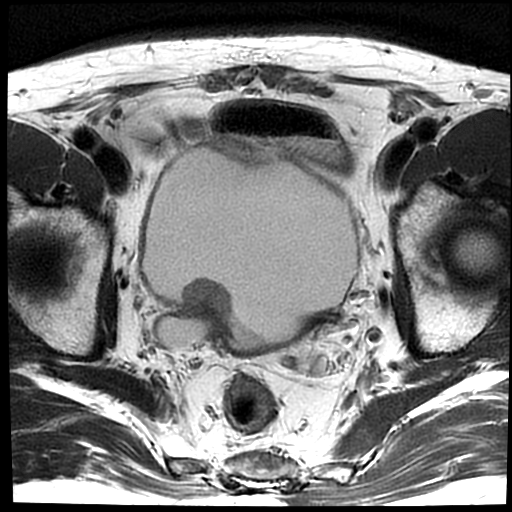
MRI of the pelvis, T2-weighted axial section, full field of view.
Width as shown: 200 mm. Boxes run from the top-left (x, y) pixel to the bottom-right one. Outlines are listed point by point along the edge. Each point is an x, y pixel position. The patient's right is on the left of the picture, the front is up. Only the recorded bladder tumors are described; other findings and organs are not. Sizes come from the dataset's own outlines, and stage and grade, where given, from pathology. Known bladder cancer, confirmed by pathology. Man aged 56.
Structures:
- Mass: box (179, 277) to (232, 330)
A mass is seen to the patient's right of the midline; it measures 24 x 22 mm on this slice.
Pathology recorded a high-grade, muscle-invasive tumor (pT2).